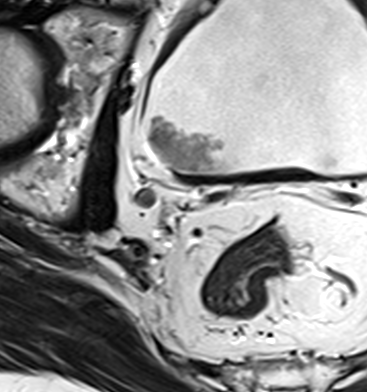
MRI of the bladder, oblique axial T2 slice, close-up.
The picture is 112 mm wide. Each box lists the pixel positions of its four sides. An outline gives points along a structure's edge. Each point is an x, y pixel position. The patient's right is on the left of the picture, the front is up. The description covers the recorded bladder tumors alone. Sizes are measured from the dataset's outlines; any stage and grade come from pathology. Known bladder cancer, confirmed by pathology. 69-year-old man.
A bladder mass to the patient's right of the midline measures 27 x 17 mm in this plane.
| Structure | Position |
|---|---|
| bladder mass | box left=147, top=115, right=224, bottom=173 |
On pathology this was non-muscle-invasive (Ta, non-invasive papillary carcinoma) and low grade.